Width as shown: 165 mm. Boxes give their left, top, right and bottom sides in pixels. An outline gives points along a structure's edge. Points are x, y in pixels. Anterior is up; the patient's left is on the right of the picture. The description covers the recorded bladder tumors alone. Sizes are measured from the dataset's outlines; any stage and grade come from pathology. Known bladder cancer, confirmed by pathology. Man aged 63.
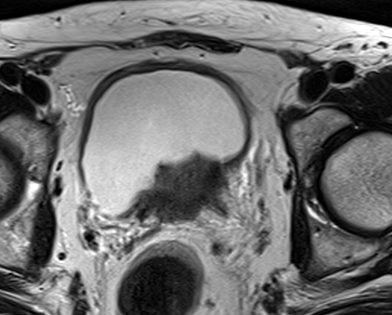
Pelvic MRI, axial T2 slice, close-up.
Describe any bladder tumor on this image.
A bladder mass measures 5.5 x 3.5 cm in this plane.
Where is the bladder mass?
Box left=128, top=150, right=239, bottom=223.
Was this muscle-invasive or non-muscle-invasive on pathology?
Pathology recorded a high-grade, muscle-invasive tumor (pT2).